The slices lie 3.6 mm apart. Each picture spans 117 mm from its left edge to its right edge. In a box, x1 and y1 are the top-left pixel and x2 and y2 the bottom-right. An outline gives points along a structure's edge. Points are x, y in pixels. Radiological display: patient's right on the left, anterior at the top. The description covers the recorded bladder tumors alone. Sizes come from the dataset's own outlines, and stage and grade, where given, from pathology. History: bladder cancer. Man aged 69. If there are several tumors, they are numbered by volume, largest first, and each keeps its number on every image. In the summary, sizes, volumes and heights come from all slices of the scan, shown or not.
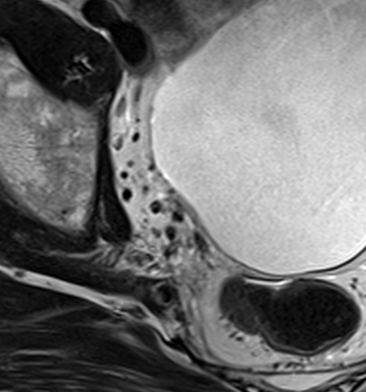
Pelvic MRI: 8 axial T2 slices, superior to inferior.
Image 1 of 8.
The slice passes just above the recorded tumor.
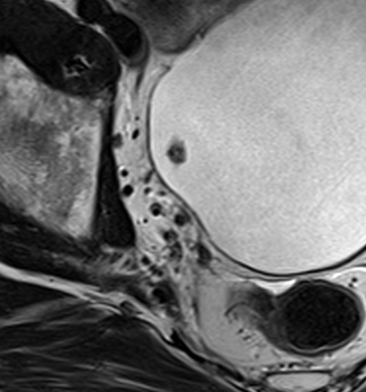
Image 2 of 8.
There is a bladder tumor to the patient's right of the midline, 10 x 7 mm on this image. It is larger on other slices. Position: bladder tumor box x1=166 y1=138 x2=186 y2=165.
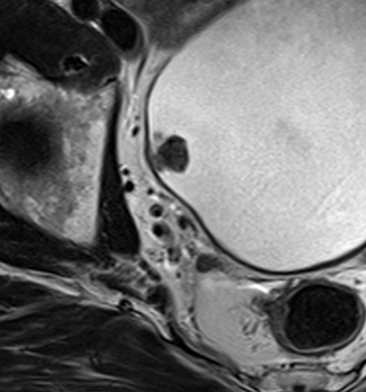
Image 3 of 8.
There is a bladder tumor on the patient's right, 15 x 14 mm on this image. Position: bladder tumor box x1=148 y1=135 x2=188 y2=177.
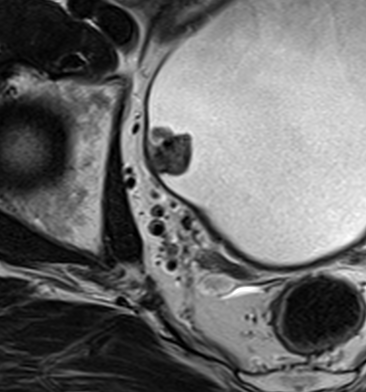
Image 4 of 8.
A bladder tumor on the patient's right measures 19 x 18 mm in this plane. Position: bladder tumor box x1=146 y1=125 x2=190 y2=177.
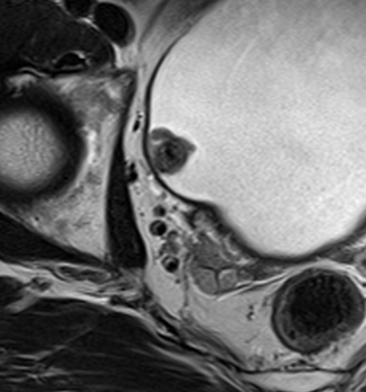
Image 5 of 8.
A bladder tumor to the patient's right of the midline measures 17 x 16 mm in this plane. Position: bladder tumor box x1=150 y1=125 x2=196 y2=175.
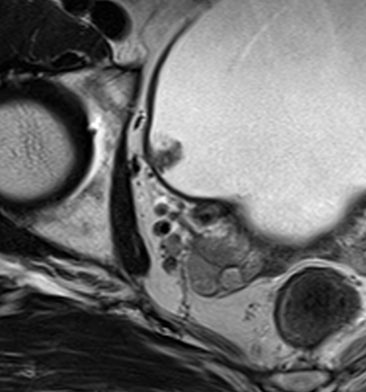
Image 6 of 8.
A bladder tumor to the patient's right of the midline measures 12 x 11 mm in this plane. This slice lies below its largest section. Position: bladder tumor box x1=150 y1=138 x2=184 y2=173.
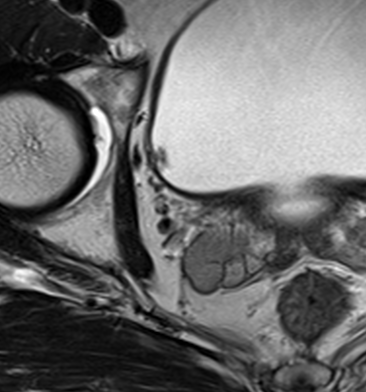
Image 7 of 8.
A bladder tumor is seen to the patient's right of the midline; it measures 8 x 4 mm on this slice. This slice lies below its largest section. Position: bladder tumor box x1=156 y1=146 x2=169 y2=169.
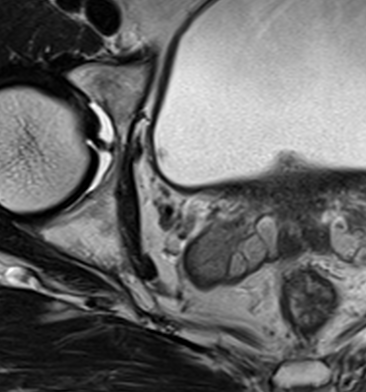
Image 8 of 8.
The slice passes just below the recorded tumor.
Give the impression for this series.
There is one recorded bladder tumor. The tumor: 19 x 18 x 22 mm on the patient's right, about 2 mL; largest cross-section at or near image 4. Recorded pathology: non-muscle-invasive, Ta.